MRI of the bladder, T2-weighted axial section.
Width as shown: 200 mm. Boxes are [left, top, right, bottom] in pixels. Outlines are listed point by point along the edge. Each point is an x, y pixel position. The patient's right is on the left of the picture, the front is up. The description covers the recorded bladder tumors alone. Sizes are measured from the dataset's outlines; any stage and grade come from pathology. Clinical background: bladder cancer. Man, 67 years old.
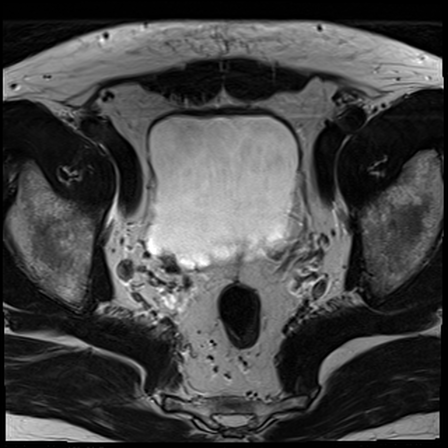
There is a mass on the patient's right, 10 x 7 mm on this image. It is larger on other slices.
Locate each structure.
The mass lies at box [158, 249, 177, 265].